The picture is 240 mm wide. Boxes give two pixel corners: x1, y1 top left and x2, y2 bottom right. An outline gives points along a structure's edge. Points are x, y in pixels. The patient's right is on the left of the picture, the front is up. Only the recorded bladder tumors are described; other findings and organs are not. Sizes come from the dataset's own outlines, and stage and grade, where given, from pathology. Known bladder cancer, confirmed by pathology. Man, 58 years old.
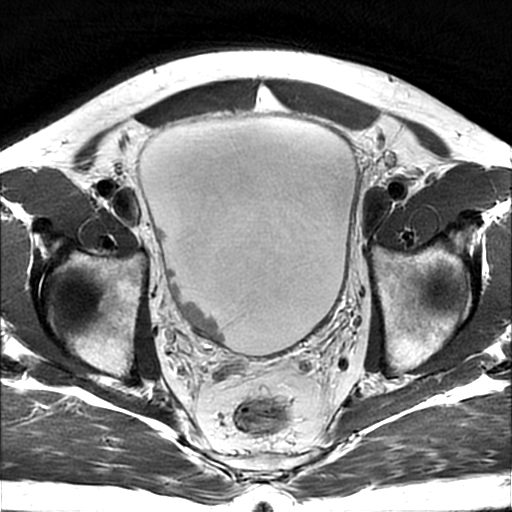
Bladder MRI, axial T2 slice.
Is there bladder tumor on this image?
Three tumor areas are recorded; sizes are in this plane. Area 1: 36 x 12 mm on the patient's right. Area 2: 7 x 4 mm on the patient's right. Area 3: 6 x 5 mm on the patient's right.
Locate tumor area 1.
Outline 174,283 176,283 180,289 181,300 183,302 196,304 206,316 210,311 215,316 219,326 217,330 222,332 223,340 219,341 208,338 187,321 176,298 171,292.
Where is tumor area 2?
Box x1=157 y1=228 x2=165 y2=241.
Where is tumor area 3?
Box x1=168 y1=268 x2=177 y2=277.
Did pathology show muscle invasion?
Pathology: non-muscle-invasive bladder cancer, pTa, high grade.